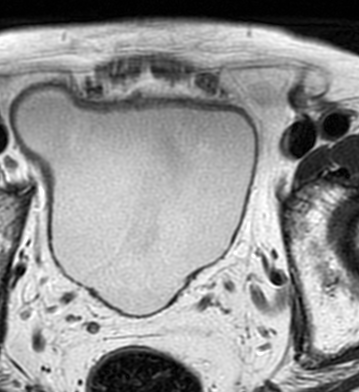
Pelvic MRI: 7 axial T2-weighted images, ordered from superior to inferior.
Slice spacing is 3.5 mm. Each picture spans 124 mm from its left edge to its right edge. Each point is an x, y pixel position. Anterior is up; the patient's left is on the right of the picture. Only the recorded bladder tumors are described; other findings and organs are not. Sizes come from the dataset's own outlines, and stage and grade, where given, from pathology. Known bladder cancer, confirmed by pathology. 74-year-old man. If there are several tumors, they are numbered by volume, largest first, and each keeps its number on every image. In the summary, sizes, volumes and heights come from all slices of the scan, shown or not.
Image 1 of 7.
The slice passes just above the recorded tumor.
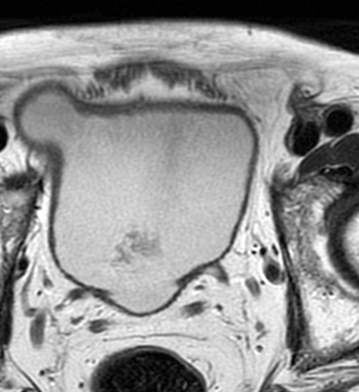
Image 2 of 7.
There is a bladder mass, 20 x 12 mm on this image. Its largest section is on another slice. Position: bladder mass (133, 244).
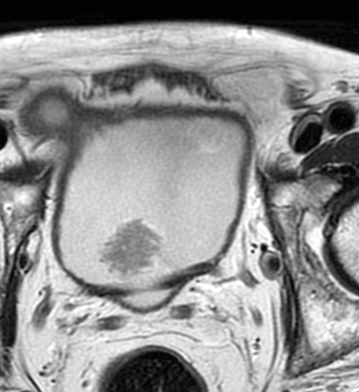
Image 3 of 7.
There is a bladder mass, 24 x 20 mm on this image. Position: bladder mass (131, 246).
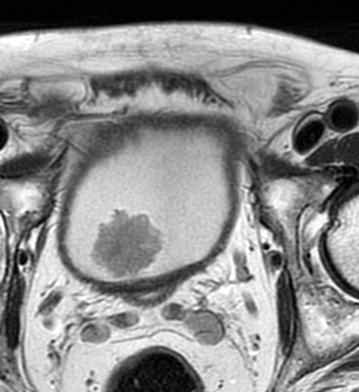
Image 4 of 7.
A bladder mass measures 27 x 25 mm in this plane. Position: bladder mass (126, 243).
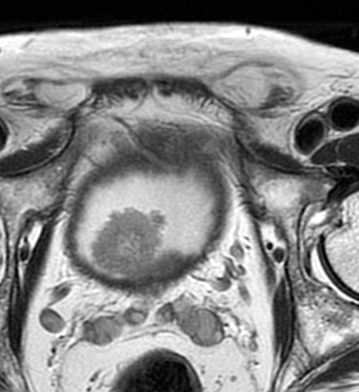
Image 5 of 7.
There is a bladder mass, 30 x 25 mm on this image. Position: bladder mass (126, 243).
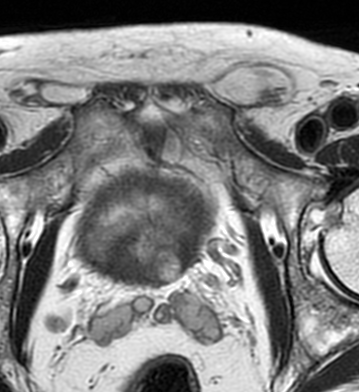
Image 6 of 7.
There is a bladder mass, 21 x 13 mm on this image. This slice lies below its largest section. Position: bladder mass (101, 235).
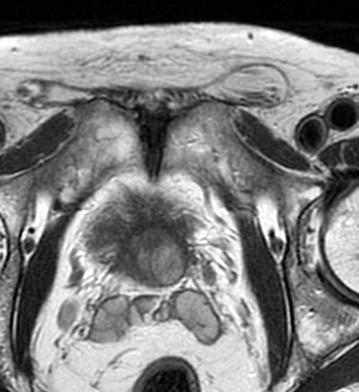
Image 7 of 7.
This image lies below the recorded tumor.
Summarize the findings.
A single bladder tumor is recorded. The tumor: 30 x 25 x 18 mm, about 6 mL; largest cross-section at or near image 5. Pathology: non-muscle-invasive bladder cancer, pT1, high grade.